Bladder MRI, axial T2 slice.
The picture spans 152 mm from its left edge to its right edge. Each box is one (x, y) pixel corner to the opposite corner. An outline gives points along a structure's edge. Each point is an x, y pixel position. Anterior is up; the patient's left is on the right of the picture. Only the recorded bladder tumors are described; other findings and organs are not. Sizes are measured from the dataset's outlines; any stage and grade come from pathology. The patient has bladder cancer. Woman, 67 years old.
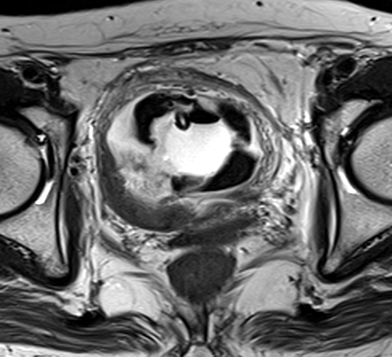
Mass: outline 94,116 110,119 106,132 108,147 132,195 153,204 182,200 200,211 214,203 230,201 235,201 241,208 187,225 177,232 155,232 126,222 103,204 94,139.
A mass is seen mainly to the patient's right of the midline; it measures 6.8 x 3.1 cm on this slice. It is larger on other slices.